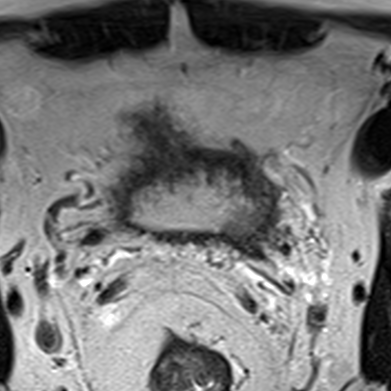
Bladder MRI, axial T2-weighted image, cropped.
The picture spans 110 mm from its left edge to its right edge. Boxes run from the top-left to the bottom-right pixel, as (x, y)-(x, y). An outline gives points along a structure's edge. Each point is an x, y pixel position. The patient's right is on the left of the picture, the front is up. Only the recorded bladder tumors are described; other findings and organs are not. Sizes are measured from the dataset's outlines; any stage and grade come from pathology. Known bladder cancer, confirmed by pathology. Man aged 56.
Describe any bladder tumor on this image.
A bladder mass is seen; it measures 14 x 11 mm on this slice.
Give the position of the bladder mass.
Box (214, 203)-(262, 240).
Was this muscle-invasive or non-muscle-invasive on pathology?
Recorded pathology: non-muscle-invasive, Ta.